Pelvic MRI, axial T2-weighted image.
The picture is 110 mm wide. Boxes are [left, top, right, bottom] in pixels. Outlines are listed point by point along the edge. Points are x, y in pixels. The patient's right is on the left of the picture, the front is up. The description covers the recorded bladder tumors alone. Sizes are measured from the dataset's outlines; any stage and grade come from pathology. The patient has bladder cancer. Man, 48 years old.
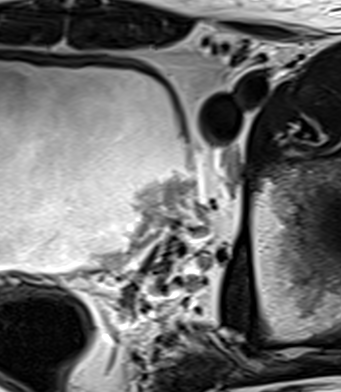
A mass to the patient's left of the midline measures 3.1 x 1.9 cm in this plane.
[{"name": "mass", "at": "box [124, 167, 193, 242]"}]
Recorded pathology: non-muscle-invasive, Ta.